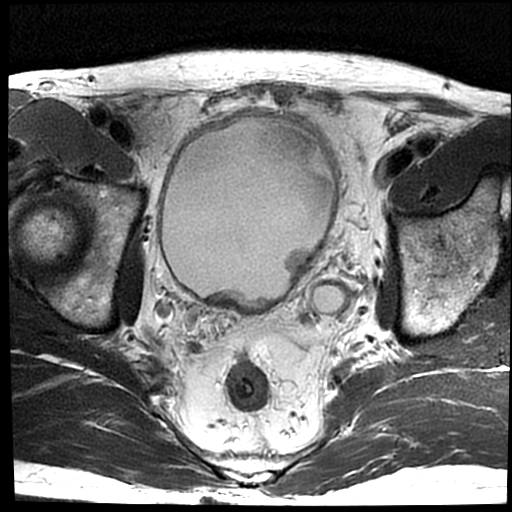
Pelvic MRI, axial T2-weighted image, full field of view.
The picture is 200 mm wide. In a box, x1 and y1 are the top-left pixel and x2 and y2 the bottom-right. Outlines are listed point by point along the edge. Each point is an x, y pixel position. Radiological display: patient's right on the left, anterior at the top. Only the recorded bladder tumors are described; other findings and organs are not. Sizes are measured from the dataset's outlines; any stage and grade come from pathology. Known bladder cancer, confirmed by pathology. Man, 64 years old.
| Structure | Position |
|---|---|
| tumor area 1 | outline 224,290 232,290 241,293 242,299 246,302 252,302 257,298 266,299 276,296 279,297 257,309 236,302 224,301 219,303 209,303 206,301 208,296 |
| tumor area 2 | box x1=283 y1=247 x2=313 y2=282 |
There are two recorded tumor areas on this image, sized in this plane. Area 1: 2.9 x 0.8 cm. Area 2: 1.5 x 0.8 cm.
On pathology this was muscle-invasive (T2, invading muscle) and high grade.